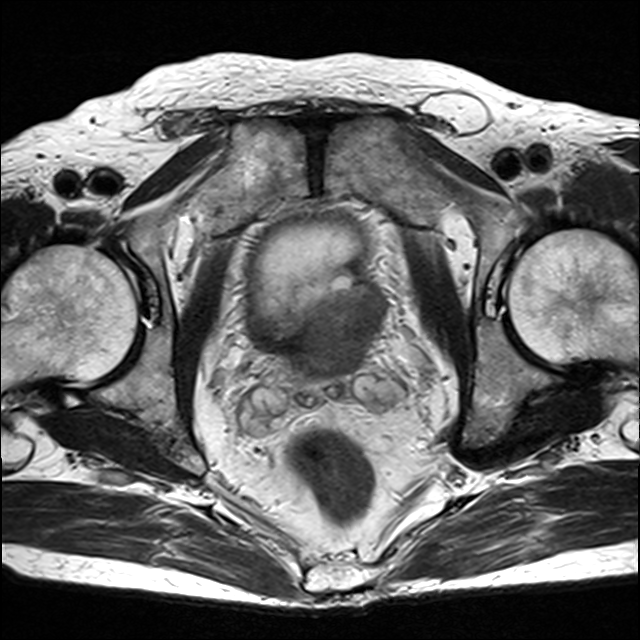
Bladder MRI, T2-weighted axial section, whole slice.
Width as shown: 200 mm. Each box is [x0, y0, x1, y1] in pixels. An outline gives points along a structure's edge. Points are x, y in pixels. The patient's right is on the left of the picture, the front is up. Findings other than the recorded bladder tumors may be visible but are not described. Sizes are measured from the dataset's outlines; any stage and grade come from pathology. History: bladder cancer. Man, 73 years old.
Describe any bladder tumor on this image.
There is a bladder tumor, 3.9 x 2.7 cm on this image.
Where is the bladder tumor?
Box [273, 279, 387, 375].
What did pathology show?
Pathology result: pT3, invading perivesical tissue; high grade.